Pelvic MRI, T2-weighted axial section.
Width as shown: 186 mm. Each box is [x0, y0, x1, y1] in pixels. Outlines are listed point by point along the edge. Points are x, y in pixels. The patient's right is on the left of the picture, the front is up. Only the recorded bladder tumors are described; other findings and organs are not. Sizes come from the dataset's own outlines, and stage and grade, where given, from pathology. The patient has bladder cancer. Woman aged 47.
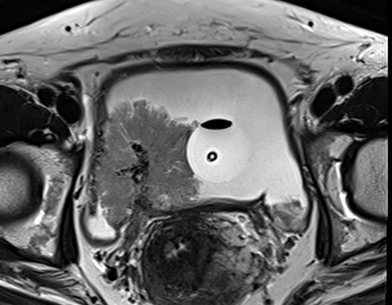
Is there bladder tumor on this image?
There are two recorded tumor areas on this image, sized in this plane. Area 1: 6.6 x 6.1 cm on the patient's right. Area 2: 1.9 x 1.6 cm on the patient's left.
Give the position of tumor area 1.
Outline 136,99 150,99 171,116 199,121 187,140 187,155 200,179 201,199 184,204 186,208 157,207 151,201 133,204 132,213 112,229 95,195 92,170 112,107.
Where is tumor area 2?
Outline 288,196 299,200 305,207 305,225 301,229 290,230 279,226 274,221 271,207 286,201.
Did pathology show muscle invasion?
Pathology recorded a low-grade, non-muscle-invasive tumor (pTa).